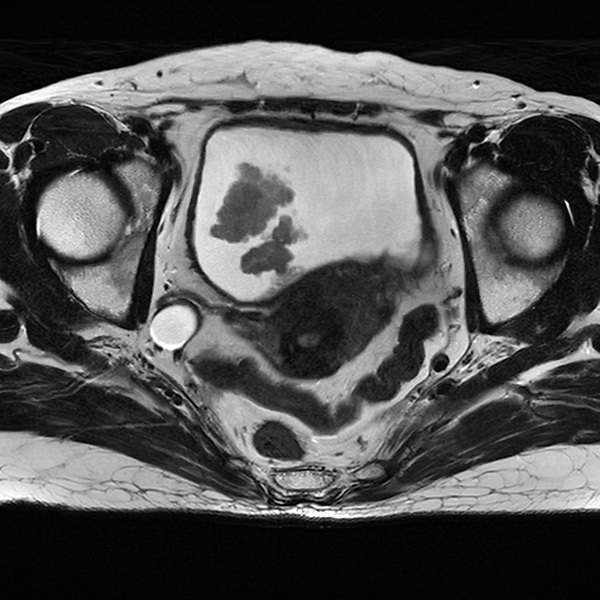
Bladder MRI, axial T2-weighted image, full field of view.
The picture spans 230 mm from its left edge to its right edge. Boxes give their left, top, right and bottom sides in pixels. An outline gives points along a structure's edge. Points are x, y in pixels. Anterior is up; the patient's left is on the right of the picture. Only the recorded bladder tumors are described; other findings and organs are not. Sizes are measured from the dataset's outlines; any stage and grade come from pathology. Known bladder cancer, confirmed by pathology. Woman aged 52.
A bladder mass on the patient's right measures 51 x 36 mm in this plane. It is larger on other slices.
[{"name": "bladder mass", "at": "outline (240, 160) (283, 177) (294, 190) (285, 212) (296, 227) (310, 232) (307, 242) (288, 245) (296, 256) (290, 266) (306, 268) (286, 284) (273, 286) (267, 273) (239, 269) (238, 256) (262, 244) (261, 235) (221, 241) (210, 231) (235, 178) (233, 164)"}]